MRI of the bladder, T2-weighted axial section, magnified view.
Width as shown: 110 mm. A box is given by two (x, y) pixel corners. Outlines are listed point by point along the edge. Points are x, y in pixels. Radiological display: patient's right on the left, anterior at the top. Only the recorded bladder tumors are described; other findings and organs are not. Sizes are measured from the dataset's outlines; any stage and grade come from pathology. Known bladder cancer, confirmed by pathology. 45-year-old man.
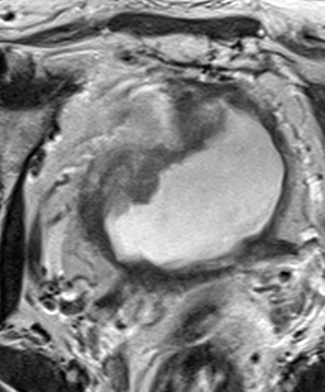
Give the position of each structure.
The bladder tumor occupies box (102, 155)-(162, 213).
A bladder tumor on the patient's right measures 2.6 x 1.6 cm in this plane.
Recorded pathology: non-muscle-invasive, T1.